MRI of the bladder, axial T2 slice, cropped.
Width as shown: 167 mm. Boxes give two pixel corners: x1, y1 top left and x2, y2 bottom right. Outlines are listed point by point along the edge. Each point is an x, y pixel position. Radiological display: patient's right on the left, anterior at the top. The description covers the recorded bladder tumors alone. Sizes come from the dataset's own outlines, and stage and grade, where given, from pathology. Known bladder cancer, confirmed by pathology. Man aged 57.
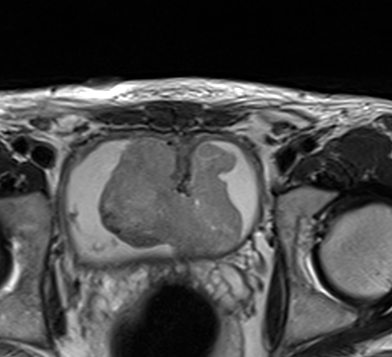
Positions:
- Bladder mass: outline 127,133 210,136 219,148 231,152 233,168 219,177 238,215 242,240 222,254 191,256 178,256 173,245 131,251 118,244 97,207 103,185 129,143 120,136
There is a bladder mass, 6.9 x 6.2 cm on this image.
On pathology this was muscle-invasive (T2, invading muscle) and low grade.